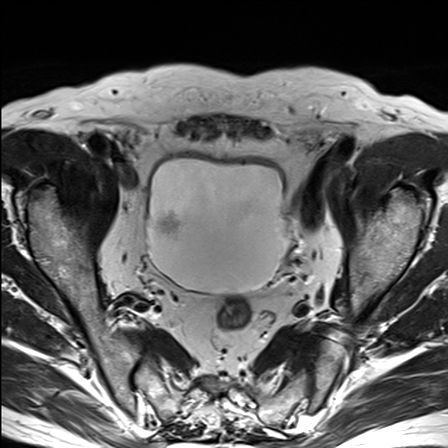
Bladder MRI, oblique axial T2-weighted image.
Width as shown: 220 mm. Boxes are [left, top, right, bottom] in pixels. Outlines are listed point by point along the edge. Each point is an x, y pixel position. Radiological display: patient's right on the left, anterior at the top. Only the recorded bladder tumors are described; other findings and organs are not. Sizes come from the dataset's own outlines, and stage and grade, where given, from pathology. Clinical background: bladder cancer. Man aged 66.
Findings: A mass to the patient's right of the midline measures 1.5 x 1.3 cm in this plane. Its largest section is on another slice.
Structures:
- Mass: outline 168,209 178,216 178,227 174,234 157,231 151,227 151,221 161,212